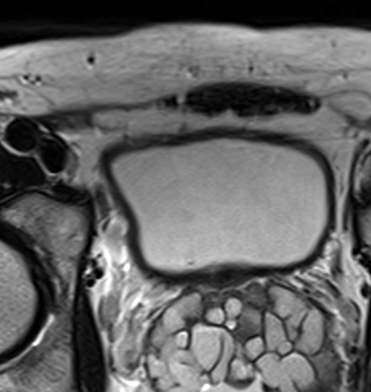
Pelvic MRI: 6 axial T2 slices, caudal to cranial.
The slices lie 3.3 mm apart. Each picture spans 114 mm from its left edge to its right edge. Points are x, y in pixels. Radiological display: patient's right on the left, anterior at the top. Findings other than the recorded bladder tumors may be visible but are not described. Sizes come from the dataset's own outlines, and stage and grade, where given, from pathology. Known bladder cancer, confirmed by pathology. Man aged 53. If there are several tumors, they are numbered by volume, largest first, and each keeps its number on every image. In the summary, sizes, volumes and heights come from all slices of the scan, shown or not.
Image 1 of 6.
The slice passes just below the recorded tumor.
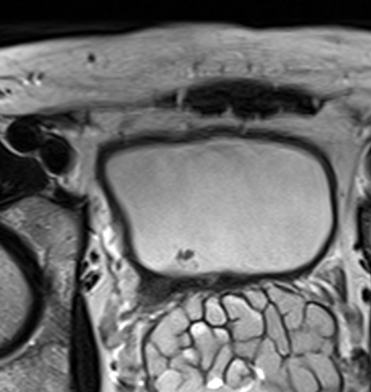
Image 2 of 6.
There is a bladder tumor, 10 x 8 mm on this image. Position: bladder tumor (180, 261).
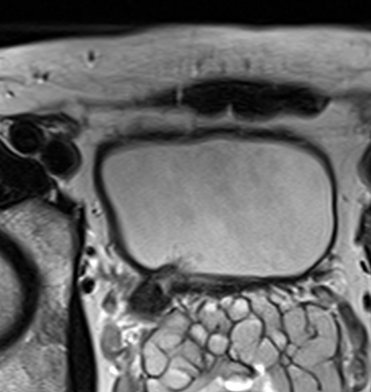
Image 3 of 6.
A bladder tumor measures 12 x 9 mm in this plane. Position: bladder tumor (180, 259).
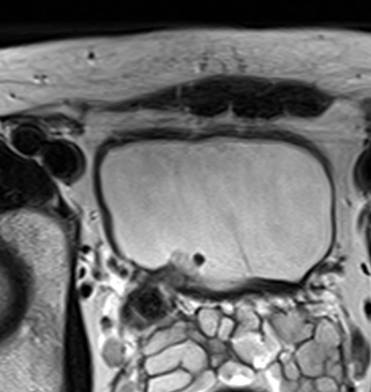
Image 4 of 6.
There is a bladder tumor, 15 x 10 mm on this image. Position: bladder tumor (190, 265).
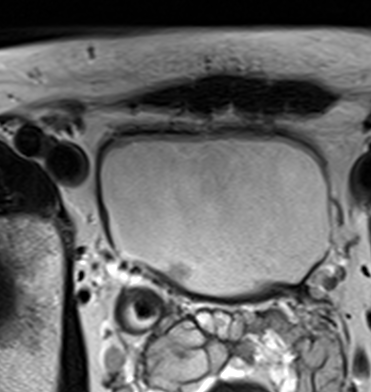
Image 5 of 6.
There is a bladder tumor, 9 x 7 mm on this image. Position: bladder tumor (178, 272).
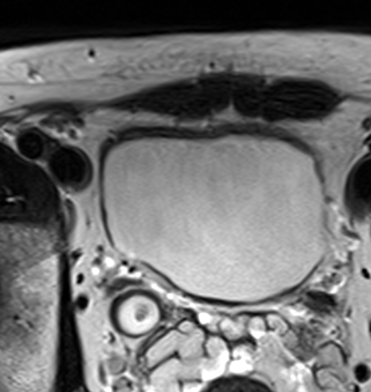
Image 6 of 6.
The slice passes just above the recorded tumor.
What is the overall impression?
- There is one recorded bladder tumor.
- The tumor: 15 x 10 x 13 mm; largest cross-section at or near image 4.
- Pathology result: pT2, invading muscle; high grade.